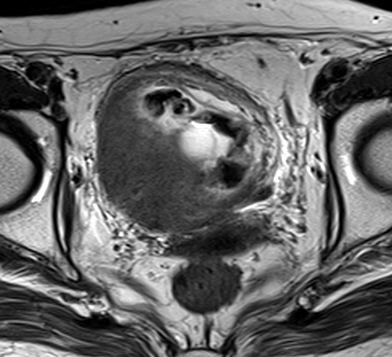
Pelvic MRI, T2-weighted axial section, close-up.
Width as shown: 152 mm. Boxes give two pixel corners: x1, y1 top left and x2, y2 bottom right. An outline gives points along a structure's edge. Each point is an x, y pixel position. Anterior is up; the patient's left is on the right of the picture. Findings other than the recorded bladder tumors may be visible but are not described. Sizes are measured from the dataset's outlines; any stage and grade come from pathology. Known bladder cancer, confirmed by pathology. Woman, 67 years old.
A tumor mainly to the patient's right of the midline measures 7.5 x 6.1 cm in this plane.
[{"name": "tumor", "at": "box x1=92 y1=63 x2=269 y2=235"}]
Pathology recorded a high-grade, muscle-invasive tumor (pT4).